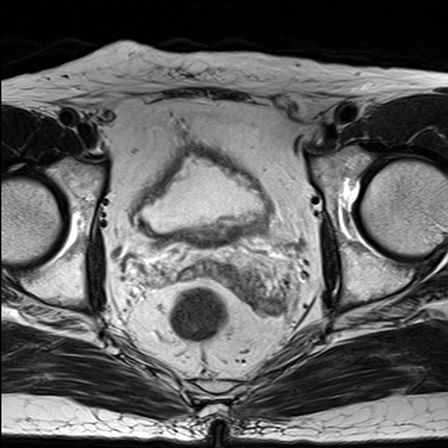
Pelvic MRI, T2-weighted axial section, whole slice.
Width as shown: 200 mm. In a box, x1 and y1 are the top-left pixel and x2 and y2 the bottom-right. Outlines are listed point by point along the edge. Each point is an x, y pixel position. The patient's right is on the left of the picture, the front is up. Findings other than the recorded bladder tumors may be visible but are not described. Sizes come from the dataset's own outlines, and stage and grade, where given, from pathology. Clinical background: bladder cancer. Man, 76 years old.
A bladder mass is seen; it measures 15 x 5 mm on this slice.
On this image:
- Bladder mass: box x1=214 y1=213 x2=247 y2=223
Pathology recorded a high-grade, muscle-invasive tumor (pT2).